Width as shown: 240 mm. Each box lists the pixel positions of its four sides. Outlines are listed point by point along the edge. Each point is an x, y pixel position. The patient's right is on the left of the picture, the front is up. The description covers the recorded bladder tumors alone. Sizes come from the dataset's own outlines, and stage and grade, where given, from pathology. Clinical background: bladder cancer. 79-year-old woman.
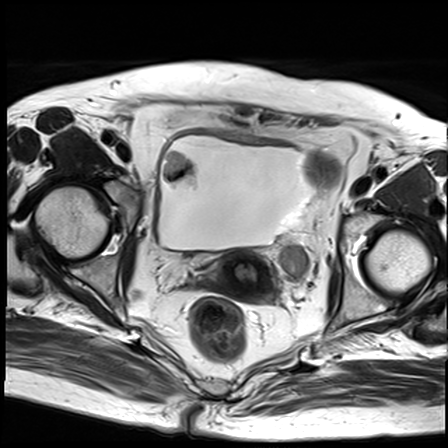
Pelvic MRI, axial T2-weighted image, full field of view.
A bladder tumor to the patient's right of the midline measures 2.2 x 1.9 cm in this plane.
The bladder tumor occupies box left=162, top=150, right=199, bottom=187.
Recorded pathology: non-muscle-invasive, T1.